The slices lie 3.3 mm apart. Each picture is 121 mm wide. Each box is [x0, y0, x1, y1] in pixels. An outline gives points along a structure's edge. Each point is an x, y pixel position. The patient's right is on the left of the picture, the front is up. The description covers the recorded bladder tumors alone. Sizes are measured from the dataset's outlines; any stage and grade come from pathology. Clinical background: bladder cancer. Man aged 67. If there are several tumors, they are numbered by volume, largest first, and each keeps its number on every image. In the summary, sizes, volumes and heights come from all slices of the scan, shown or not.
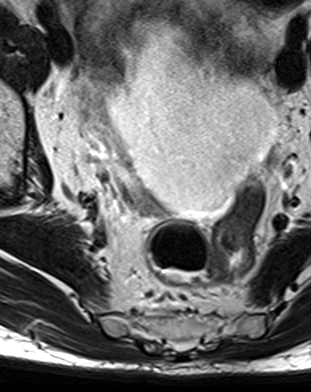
MRI of the bladder: 12 axial T2 slices, superior to inferior.
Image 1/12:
This image lies above the recorded tumor.
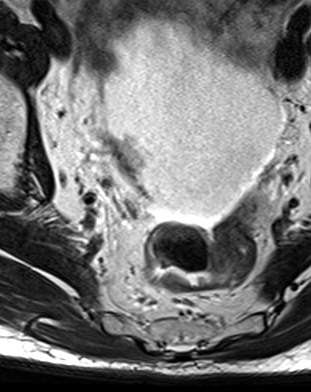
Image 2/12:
There is a bladder mass to the patient's right of the midline, 1.9 x 1.1 cm on this image. Its largest section is on another slice. Position: bladder mass box [117, 130, 151, 175].
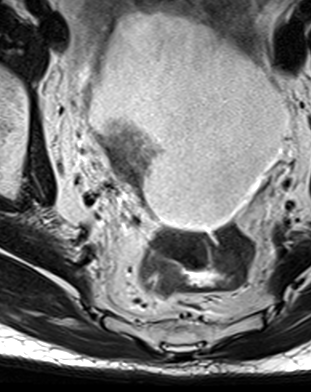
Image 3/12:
A bladder mass is seen to the patient's right of the midline; it measures 3.2 x 2.2 cm on this slice. This slice lies above its largest section. Position: bladder mass box [96, 115, 164, 188].
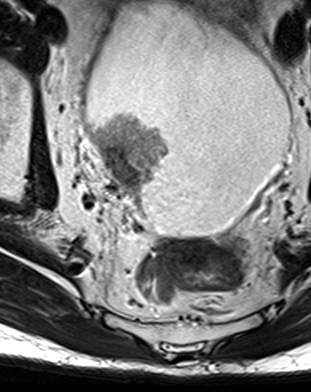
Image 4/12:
There is a bladder mass on the patient's right, 3.5 x 2.5 cm on this image. Position: bladder mass box [86, 110, 169, 188].
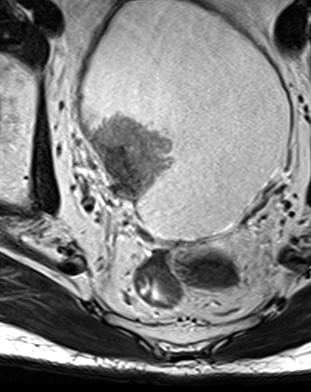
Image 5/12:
A bladder mass to the patient's right of the midline measures 4.0 x 3.1 cm in this plane. Position: bladder mass box [83, 109, 177, 202].
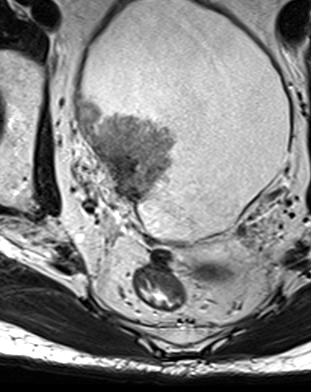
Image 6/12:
There is a bladder mass on the patient's right, 4.9 x 3.2 cm on this image. Position: bladder mass box [82, 93, 178, 206].
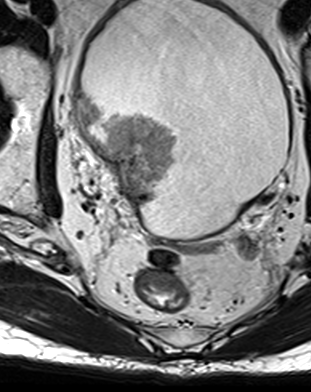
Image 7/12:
There is a bladder mass to the patient's right of the midline, 5.2 x 3.3 cm on this image. Position: bladder mass outline 80,87 95,103 104,106 106,117 116,112 154,116 180,135 175,162 160,180 154,181 159,192 149,200 141,200 127,186 122,162 98,152 82,132.
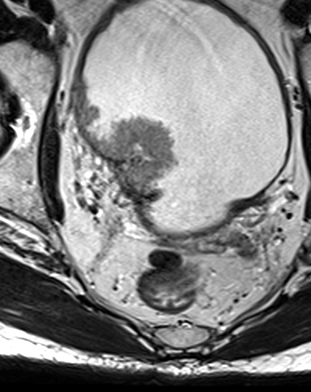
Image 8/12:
A bladder mass is seen on the patient's right; it measures 6.5 x 3.2 cm on this slice. Position: bladder mass outline 82,76 88,100 98,108 92,124 96,130 106,130 112,116 136,112 167,122 175,132 176,168 157,181 164,188 156,200 157,223 143,218 143,199 120,157 101,151 80,125.
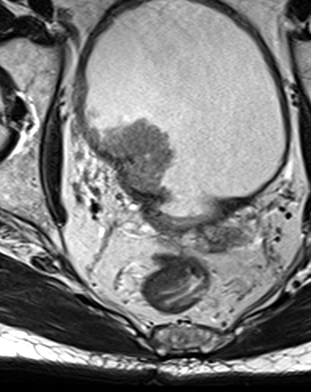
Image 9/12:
A bladder mass is seen to the patient's right of the midline; it measures 5.2 x 2.7 cm on this slice. Position: bladder mass box [86, 101, 175, 202].
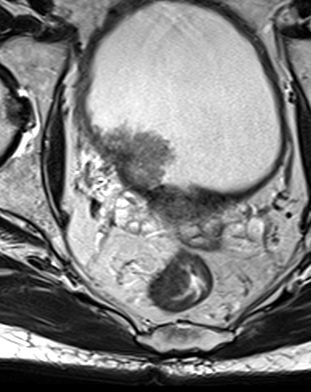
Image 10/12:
A bladder mass to the patient's right of the midline measures 4.1 x 2.2 cm in this plane. Position: bladder mass outline 88,109 90,120 96,125 114,125 127,117 132,130 141,124 146,130 160,130 168,138 178,159 175,164 165,167 160,184 149,186 149,189 130,178 116,152 106,144 101,132 93,130 88,124.
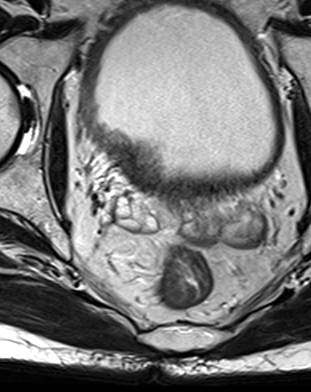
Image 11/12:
There is a bladder mass to the patient's right of the midline, 3.5 x 1.3 cm on this image. It is larger on other slices. Position: bladder mass outline 101,119 106,120 112,128 119,128 128,136 152,138 160,141 165,148 165,160 170,173 157,173 154,170 143,168 138,157 138,148 135,144 125,144 111,140 106,135.
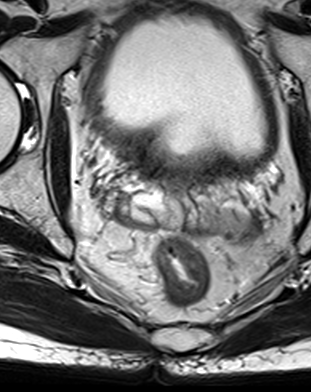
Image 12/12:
The slice passes just below the recorded tumor.
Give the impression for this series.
- A single bladder tumor is recorded.
- The tumor: 6.5 x 3.2 x 3.3 cm on the patient's right, about 20 mL; largest cross-section at or near image 8.
- Recorded pathology: muscle-invasive, T2.